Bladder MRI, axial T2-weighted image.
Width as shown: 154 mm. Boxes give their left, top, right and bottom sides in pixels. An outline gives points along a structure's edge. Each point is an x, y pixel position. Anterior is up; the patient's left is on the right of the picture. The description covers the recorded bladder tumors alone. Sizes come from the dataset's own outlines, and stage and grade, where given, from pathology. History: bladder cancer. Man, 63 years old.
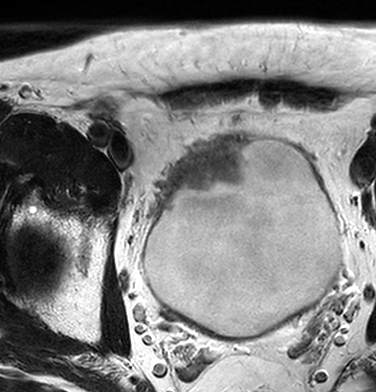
There is a mass to the patient's right of the midline, 50 x 27 mm on this image.
Structures:
- Mass: outline (214, 134) (243, 135) (248, 139) (242, 154) (242, 182) (207, 190) (182, 187) (171, 207) (153, 214) (157, 192) (177, 157) (188, 150) (192, 140) (207, 139)
Pathology result: pT3, invading perivesical tissue; high grade.